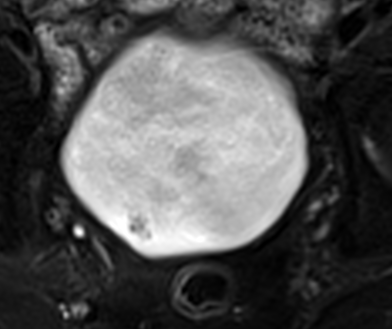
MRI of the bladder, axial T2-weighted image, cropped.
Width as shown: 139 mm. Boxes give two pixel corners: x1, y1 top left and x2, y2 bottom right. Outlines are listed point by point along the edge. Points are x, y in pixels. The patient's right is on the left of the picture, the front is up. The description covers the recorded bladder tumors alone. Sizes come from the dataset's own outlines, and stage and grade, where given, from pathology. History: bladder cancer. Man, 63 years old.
A bladder mass is seen to the patient's right of the midline; it measures 12 x 7 mm on this slice. This slice lies above its largest section.
The bladder mass lies at box x1=124 y1=211 x2=150 y2=241.